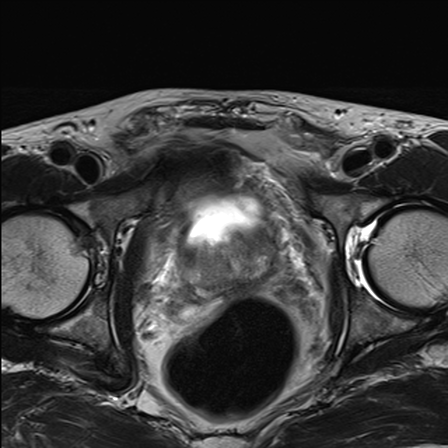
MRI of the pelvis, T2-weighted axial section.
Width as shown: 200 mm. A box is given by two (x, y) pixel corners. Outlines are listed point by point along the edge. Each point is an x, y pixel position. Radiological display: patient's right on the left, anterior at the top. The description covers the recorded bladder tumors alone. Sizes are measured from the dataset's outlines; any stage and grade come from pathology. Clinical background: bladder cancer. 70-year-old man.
A bladder tumor is seen; it measures 1.5 x 0.9 cm on this slice. Its largest section is on another slice.
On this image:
- Bladder tumor: outline (233, 195) (245, 199) (256, 209) (258, 214) (252, 221) (244, 221) (240, 213) (230, 206)